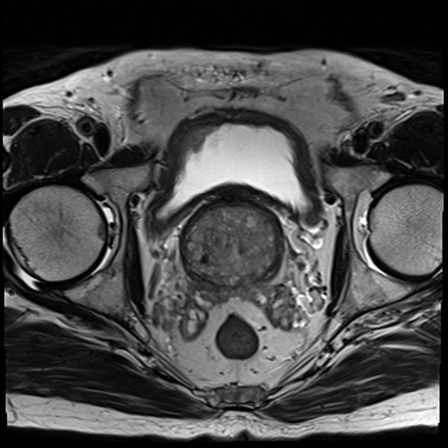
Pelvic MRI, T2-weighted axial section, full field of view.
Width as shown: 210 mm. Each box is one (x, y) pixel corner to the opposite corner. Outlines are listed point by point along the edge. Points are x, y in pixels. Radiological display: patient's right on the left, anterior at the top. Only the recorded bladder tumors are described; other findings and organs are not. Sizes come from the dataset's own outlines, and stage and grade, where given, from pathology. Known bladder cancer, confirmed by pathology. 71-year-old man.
[{"name": "tumor", "at": "outline 217,123 219,123 219,129 216,132 209,132 205,135 206,140 202,143 202,151 192,151 189,154 189,157 186,158 184,164 182,179 177,184 175,165 181,160 179,154 182,150 184,140 196,128"}]
A tumor is seen; it measures 35 x 11 mm on this slice.
Pathology: non-muscle-invasive bladder cancer, pTa, low grade.